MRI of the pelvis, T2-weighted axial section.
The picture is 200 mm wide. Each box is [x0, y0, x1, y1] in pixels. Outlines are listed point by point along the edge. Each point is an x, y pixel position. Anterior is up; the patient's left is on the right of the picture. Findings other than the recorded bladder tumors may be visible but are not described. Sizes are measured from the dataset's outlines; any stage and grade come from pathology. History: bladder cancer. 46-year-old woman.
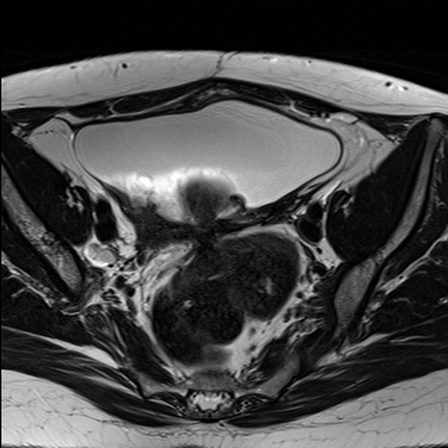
Findings: A bladder tumor is seen; it measures 11 x 7 mm on this slice.
Structures:
- Bladder tumor: box [230, 193, 247, 213]
Pathology: non-muscle-invasive bladder cancer, pTa, low grade.